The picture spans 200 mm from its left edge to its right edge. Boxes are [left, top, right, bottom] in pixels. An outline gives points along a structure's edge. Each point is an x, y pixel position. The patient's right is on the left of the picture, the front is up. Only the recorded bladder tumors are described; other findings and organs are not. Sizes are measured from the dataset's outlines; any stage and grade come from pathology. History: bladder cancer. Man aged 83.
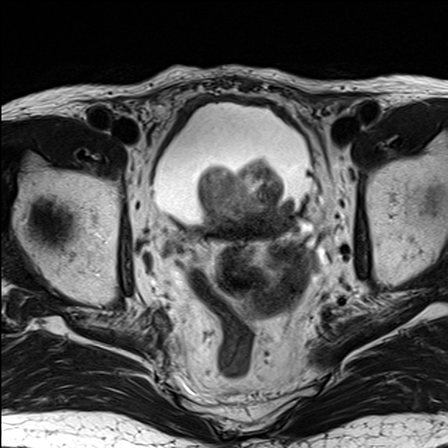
Bladder MRI, axial T2-weighted image.
Findings: There are three recorded tumor areas on this image, sized in this plane. Area 1: 1.4 x 0.8 cm on the patient's left, below its largest section. Area 2: 3 x 2 mm. Area 3: 3 x 1 mm.
Structures:
- Tumor area 1: box [280, 197, 293, 226]
- Tumor area 2: box [252, 225, 255, 230]
- Tumor area 3: box [258, 223, 262, 224]